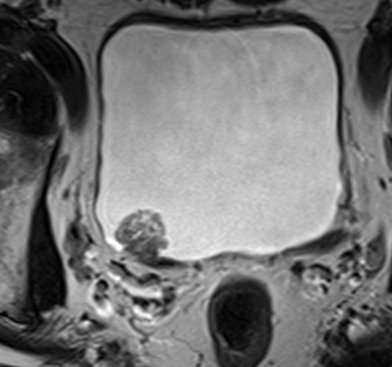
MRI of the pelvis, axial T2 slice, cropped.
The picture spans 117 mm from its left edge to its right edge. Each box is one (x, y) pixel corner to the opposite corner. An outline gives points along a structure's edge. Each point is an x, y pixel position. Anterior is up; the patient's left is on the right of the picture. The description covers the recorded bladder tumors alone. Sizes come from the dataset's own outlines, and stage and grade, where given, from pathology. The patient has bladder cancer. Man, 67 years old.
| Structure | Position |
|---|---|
| mass | outline 140,207 153,207 161,215 170,245 159,249 159,257 128,251 113,243 117,220 |
A mass is seen to the patient's right of the midline; it measures 18 x 16 mm on this slice.
Pathology recorded a low-grade, non-muscle-invasive tumor (pTa).